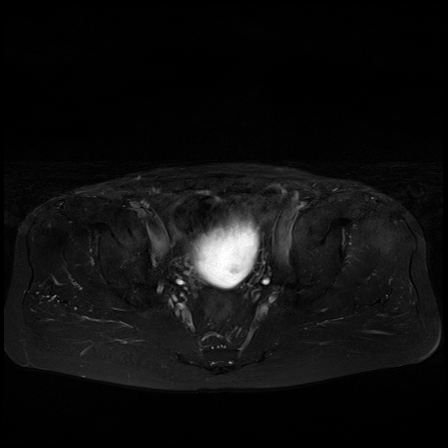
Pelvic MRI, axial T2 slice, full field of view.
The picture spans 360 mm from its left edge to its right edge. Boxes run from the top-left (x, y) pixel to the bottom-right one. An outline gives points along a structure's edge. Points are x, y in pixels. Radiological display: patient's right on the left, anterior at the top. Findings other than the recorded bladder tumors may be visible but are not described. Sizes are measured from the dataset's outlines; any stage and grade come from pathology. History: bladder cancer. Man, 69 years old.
Findings: A bladder tumor is seen; it measures 13 x 9 mm on this slice.
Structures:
- Bladder tumor: box (229, 264) to (243, 275)
Recorded pathology: muscle-invasive, T2.